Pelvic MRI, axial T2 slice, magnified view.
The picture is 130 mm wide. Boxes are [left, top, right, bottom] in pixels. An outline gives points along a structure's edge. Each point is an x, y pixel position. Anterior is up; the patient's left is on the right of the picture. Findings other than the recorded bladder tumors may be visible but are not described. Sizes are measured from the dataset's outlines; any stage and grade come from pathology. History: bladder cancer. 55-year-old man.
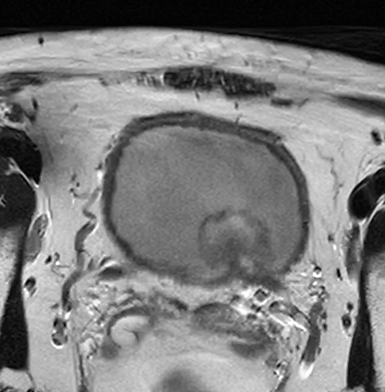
The bladder tumor is seen at box [195, 209, 277, 266].
A bladder tumor measures 3.0 x 2.2 cm in this plane.
On pathology this was non-muscle-invasive (Ta, non-invasive papillary carcinoma) and high grade.